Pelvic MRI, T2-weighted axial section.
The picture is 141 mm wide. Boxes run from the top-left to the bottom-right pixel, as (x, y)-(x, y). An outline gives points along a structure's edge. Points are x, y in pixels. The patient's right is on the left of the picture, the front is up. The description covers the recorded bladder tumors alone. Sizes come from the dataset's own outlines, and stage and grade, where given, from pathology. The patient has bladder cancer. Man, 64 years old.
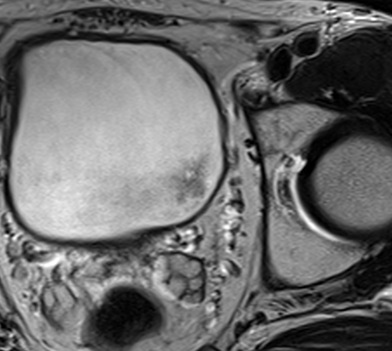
Findings: There is a bladder tumor to the patient's left of the midline, 22 x 16 mm on this image. Its largest section is on another slice.
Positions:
- Bladder tumor: box (169, 149)-(209, 204)